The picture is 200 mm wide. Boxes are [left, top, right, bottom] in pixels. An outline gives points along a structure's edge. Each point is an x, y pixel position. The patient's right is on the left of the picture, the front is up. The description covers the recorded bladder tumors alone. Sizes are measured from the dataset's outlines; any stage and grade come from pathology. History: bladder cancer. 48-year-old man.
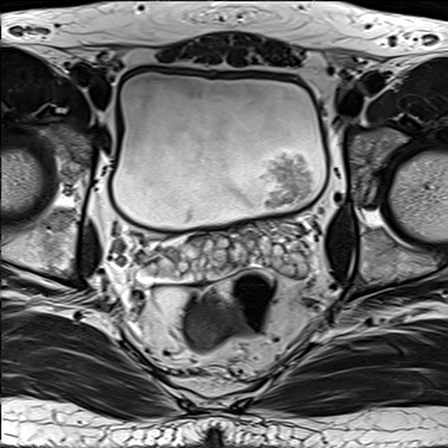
MRI of the bladder, T2-weighted axial section, whole slice.
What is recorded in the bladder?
There is a mass to the patient's left of the midline, 2.9 x 2.7 cm on this image.
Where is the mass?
Box [258, 151, 314, 208].
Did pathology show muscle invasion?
Pathology: non-muscle-invasive bladder cancer, pTa, low grade.